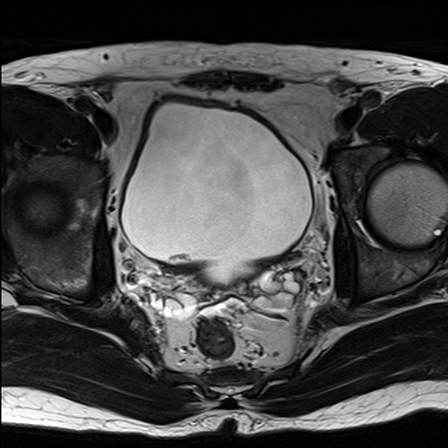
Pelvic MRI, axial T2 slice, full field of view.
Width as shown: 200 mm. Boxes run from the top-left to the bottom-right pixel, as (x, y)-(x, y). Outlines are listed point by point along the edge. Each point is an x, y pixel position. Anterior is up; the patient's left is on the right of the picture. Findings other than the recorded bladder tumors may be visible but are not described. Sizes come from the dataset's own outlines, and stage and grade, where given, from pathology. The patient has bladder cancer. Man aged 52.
Findings: A bladder mass is seen to the patient's right of the midline; it measures 1.1 x 0.5 cm on this slice. Its largest section is on another slice.
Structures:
- Bladder mass: box (167, 253)-(189, 261)